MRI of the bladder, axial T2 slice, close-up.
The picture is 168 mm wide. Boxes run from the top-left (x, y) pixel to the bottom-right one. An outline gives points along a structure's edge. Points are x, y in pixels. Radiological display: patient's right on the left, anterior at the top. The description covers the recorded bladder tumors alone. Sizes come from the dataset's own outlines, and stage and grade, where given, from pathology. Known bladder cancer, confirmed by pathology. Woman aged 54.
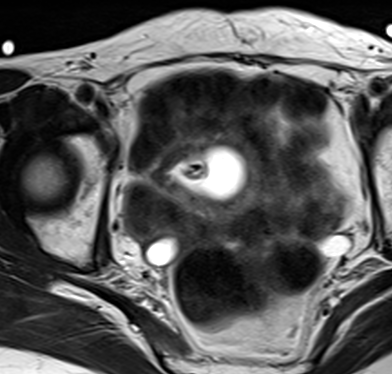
Findings: A bladder tumor is seen; it measures 43 x 39 mm on this slice. Its largest section is on another slice.
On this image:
- Bladder tumor: outline 214,133 238,134 254,154 261,171 261,187 249,209 230,220 212,220 178,203 165,191 165,183 171,180 192,191 200,191 211,198 221,198 229,196 241,185 243,162 236,153 229,149 194,153 187,147 194,138